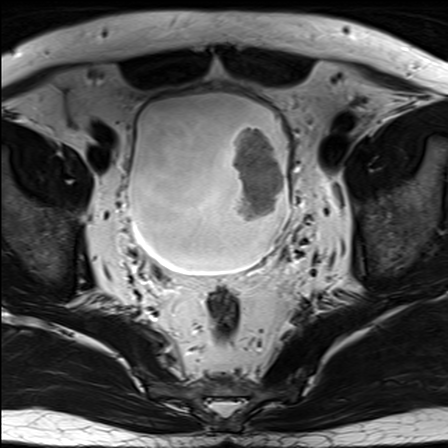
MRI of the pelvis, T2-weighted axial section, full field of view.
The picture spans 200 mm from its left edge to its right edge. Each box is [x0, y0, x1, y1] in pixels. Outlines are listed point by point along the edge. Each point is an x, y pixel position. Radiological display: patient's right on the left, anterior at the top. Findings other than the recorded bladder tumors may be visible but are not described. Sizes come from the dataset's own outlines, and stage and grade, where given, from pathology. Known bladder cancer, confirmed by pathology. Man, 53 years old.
[{"name": "mass", "at": "outline 247,126 258,128 269,137 284,188 276,195 275,209 269,214 249,221 240,220 233,210 233,200 241,192 241,181 233,167 231,142"}]
A mass is seen; it measures 43 x 26 mm on this slice. Its largest section is on another slice.